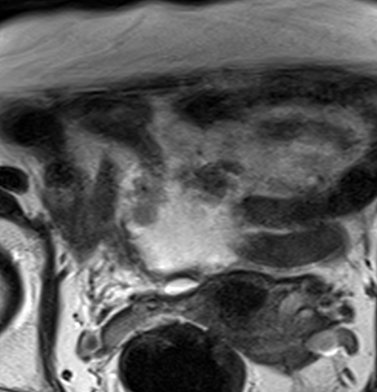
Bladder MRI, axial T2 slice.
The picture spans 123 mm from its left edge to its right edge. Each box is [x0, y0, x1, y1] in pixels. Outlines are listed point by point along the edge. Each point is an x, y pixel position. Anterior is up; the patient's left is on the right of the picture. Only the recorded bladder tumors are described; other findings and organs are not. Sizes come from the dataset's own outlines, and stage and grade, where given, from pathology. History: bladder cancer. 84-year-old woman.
A bladder mass is seen to the patient's right of the midline; it measures 1.8 x 1.3 cm on this slice. Its largest section is on another slice.
[{"name": "bladder mass", "at": "box [132, 174, 169, 229]"}]